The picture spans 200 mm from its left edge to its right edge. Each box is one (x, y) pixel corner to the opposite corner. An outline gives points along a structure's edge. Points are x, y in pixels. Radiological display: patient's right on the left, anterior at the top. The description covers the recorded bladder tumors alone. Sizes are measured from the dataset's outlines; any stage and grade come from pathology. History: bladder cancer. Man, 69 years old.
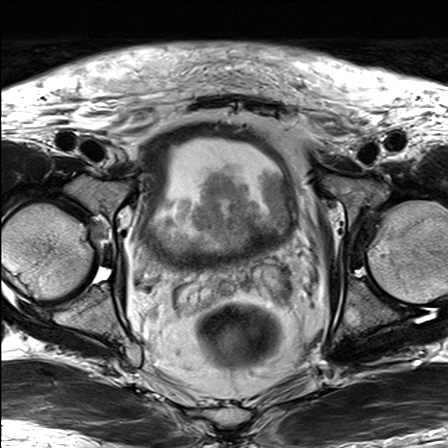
Pelvic MRI, T2-weighted axial section.
A mass measures 63 x 36 mm in this plane.
Mass: box (153, 169) to (290, 251).
On pathology this was non-muscle-invasive (Ta, non-invasive papillary carcinoma) and low grade.